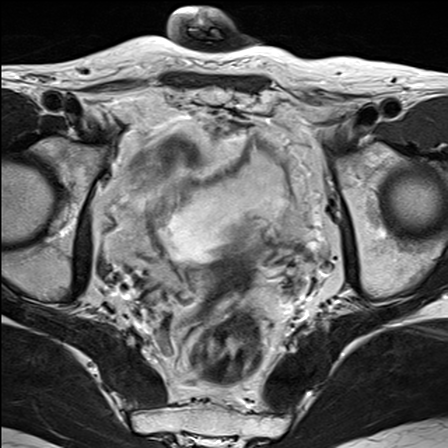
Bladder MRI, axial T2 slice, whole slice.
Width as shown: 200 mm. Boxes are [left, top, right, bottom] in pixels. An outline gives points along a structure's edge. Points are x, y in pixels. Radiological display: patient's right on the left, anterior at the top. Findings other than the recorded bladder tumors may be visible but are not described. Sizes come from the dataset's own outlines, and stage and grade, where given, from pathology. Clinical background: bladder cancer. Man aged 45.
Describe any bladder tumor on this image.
A tumor is seen to the patient's right of the midline; it measures 26 x 12 mm on this slice.
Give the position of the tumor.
Outline 174,184 191,184 193,186 188,205 179,209 165,227 154,228 153,221 158,203 167,189.
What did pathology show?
Pathology result: pT1, invading subepithelial connective tissue; low grade.